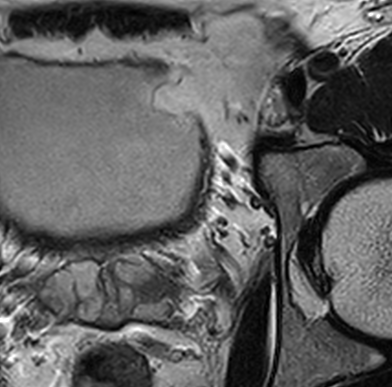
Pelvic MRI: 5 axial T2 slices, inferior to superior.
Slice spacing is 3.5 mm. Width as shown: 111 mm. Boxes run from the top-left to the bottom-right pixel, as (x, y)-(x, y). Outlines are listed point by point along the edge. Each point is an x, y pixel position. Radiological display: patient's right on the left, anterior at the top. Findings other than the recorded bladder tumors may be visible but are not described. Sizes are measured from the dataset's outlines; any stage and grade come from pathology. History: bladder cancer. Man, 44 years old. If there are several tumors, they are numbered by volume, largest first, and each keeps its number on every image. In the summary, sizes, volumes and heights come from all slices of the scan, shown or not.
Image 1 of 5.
This image lies below the recorded tumor.
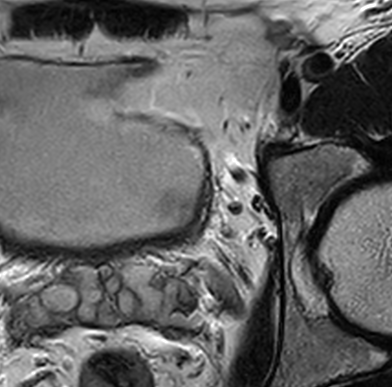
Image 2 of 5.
A tumor is seen to the patient's left of the midline; it measures 13 x 12 mm on this slice. Position: tumor box (156, 187)-(195, 219).
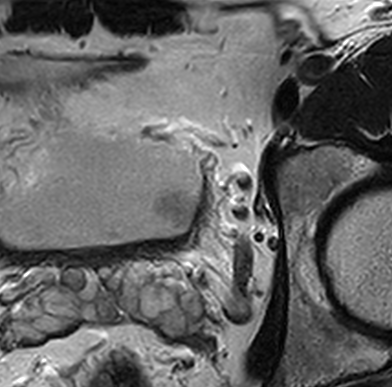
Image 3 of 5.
There is a tumor to the patient's left of the midline, 15 x 11 mm on this image. Position: tumor box (150, 191)-(201, 226).
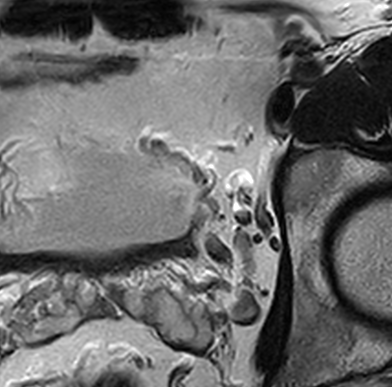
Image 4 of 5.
There is a tumor to the patient's left of the midline, 8 x 7 mm on this image. This slice lies above its largest section. Position: tumor box (167, 189)-(190, 212).
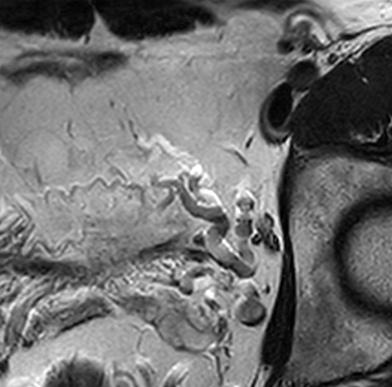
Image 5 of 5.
The slice passes just above the recorded tumor.
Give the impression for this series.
- There is one recorded bladder tumor.
- The tumor: 15 x 11 mm to the patient's left of the midline; largest cross-section at or near image 3.
- Pathology result: pTa, non-invasive papillary carcinoma; low grade.